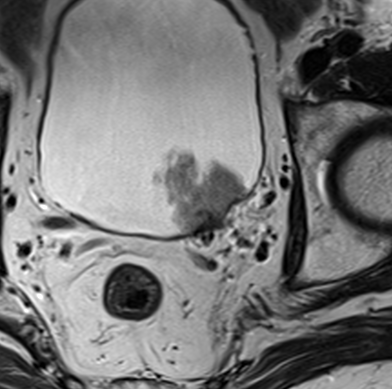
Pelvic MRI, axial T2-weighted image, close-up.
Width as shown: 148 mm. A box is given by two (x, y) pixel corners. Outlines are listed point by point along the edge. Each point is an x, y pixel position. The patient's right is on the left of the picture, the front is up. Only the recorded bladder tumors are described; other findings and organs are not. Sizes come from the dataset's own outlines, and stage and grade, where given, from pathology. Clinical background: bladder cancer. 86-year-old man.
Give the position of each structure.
The bladder tumor is seen at outline (175, 146) (193, 151) (199, 170) (206, 175) (211, 157) (217, 157) (242, 175) (242, 184) (248, 188) (228, 202) (215, 220) (193, 231) (177, 228) (168, 191) (153, 177) (155, 170) (168, 164).
A bladder tumor is seen on the patient's left; it measures 3.7 x 3.3 cm on this slice.
On pathology this was non-muscle-invasive (T1, invading subepithelial connective tissue) and high grade.